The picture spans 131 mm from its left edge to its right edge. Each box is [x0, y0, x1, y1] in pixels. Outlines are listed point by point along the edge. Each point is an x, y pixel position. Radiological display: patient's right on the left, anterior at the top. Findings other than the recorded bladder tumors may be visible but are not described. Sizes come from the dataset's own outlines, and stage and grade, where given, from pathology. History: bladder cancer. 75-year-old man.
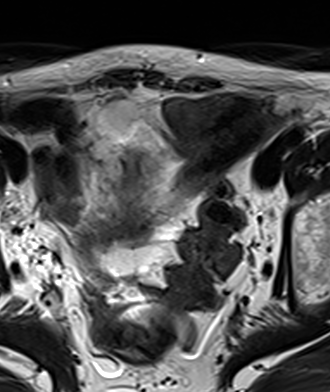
Bladder MRI, T2-weighted axial section, cropped.
Findings: There is a bladder mass, 45 x 30 mm on this image.
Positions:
- Bladder mass: box [85, 142, 163, 244]
Pathology: muscle-invasive bladder cancer, pT3, high grade.